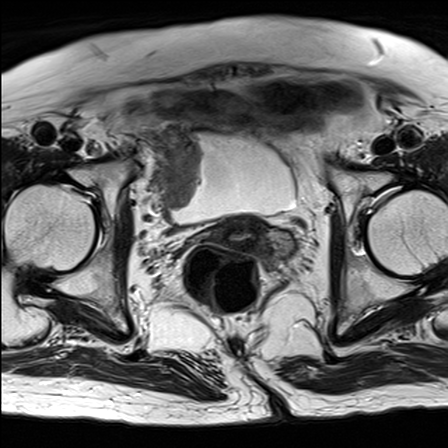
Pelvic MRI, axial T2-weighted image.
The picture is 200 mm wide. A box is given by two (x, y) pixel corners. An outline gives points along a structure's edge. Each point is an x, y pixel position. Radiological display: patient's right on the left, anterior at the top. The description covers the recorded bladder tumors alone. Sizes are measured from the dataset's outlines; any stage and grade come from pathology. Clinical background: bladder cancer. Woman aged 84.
Findings: A bladder mass is seen on the patient's right; it measures 37 x 18 mm on this slice.
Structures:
- Bladder mass: box (167, 134)-(203, 213)
Pathology result: pT3, invading perivesical tissue; high grade.